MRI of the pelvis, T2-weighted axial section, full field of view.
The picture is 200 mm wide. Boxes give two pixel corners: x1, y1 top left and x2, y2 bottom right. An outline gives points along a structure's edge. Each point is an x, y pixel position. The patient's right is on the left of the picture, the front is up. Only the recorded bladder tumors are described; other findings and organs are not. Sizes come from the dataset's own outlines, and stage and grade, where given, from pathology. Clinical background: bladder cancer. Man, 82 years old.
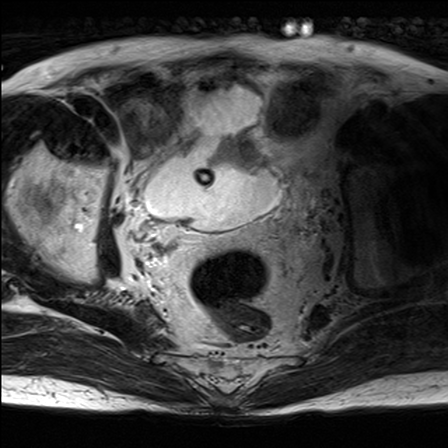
[{"name": "mass", "at": "outline 254,126 252,129 254,144 256,149 273,158 273,163 270,165 263,167 256,172 247,172 237,170 228,163 221,163 214,167 209,167 210,156 219,147 221,139 226,135 228,133 233,135"}]
A mass is seen; it measures 3.0 x 2.1 cm on this slice.
Pathology result: pT2, invading muscle; high grade.